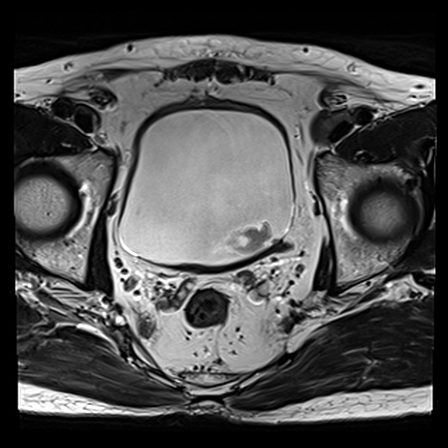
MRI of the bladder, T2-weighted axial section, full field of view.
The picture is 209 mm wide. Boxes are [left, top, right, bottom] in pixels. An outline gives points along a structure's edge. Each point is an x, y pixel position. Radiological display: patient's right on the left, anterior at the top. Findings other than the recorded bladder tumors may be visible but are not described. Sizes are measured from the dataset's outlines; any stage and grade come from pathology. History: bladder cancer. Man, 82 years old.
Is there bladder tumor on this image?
Two tumor areas are recorded; sizes are in this plane. Area 1: 2.1 x 1.4 cm. Area 2: 5 x 4 mm on the patient's left.
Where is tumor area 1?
Outline 263,221 269,224 272,233 265,242 265,247 254,255 238,255 235,252 235,248 242,248 249,242 245,235 240,235 238,233 247,226 254,226 259,230.
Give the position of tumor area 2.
Box [272, 238, 280, 244].
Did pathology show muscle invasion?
Pathology: non-muscle-invasive bladder cancer, pTa, low grade.